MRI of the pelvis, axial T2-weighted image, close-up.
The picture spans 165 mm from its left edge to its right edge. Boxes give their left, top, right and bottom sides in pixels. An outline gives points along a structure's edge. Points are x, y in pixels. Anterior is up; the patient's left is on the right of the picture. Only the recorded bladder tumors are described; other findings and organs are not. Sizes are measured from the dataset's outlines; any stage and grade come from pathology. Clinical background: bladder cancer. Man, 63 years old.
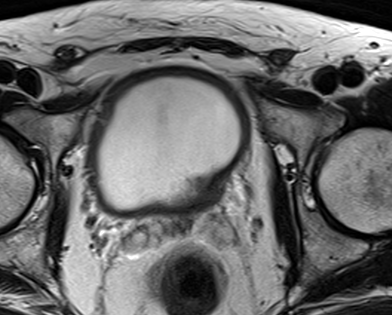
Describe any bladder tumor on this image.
There is a mass, 2.5 x 1.6 cm on this image. This slice lies below its largest section.
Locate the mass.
Outline (212, 165) (215, 169) (214, 189) (218, 195) (215, 201) (189, 205) (168, 203) (172, 193) (178, 193) (181, 186) (193, 172) (202, 171) (206, 172).